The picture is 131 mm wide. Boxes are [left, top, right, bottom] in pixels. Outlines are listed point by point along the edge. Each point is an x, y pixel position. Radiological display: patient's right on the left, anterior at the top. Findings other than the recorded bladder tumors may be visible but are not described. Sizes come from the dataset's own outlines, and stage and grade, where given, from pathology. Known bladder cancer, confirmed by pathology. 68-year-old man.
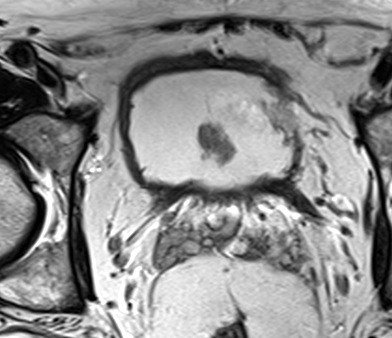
MRI of the bladder, axial T2-weighted image, cropped.
The bladder mass occupies outline 210,120 215,120 227,129 228,141 238,150 232,161 221,169 212,159 200,159 199,124.
There is a bladder mass, 1.8 x 1.4 cm on this image.
Pathology recorded a high-grade, non-muscle-invasive tumor (pTa).